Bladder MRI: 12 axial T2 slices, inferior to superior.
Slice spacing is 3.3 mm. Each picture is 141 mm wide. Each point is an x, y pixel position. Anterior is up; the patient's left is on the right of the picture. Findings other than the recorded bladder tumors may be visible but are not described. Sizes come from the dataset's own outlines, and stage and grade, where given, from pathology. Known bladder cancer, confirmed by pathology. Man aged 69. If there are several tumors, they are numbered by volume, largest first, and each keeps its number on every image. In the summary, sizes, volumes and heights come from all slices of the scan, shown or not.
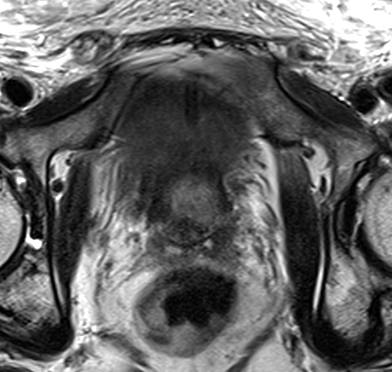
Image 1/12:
This image lies below the recorded tumor.
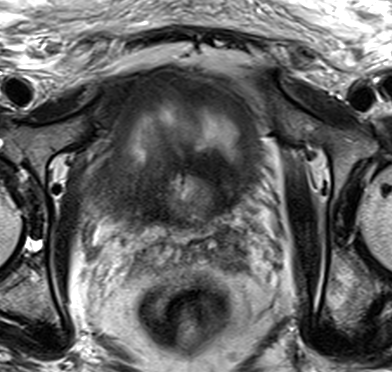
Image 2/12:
There are two recorded tumor areas on this image, sized in this plane. Tumor (larger area) at (189, 125): 37 x 20 mm, below its largest section. Tumor (smaller area) at (125, 175): 14 x 13 mm to the patient's right of the midline.
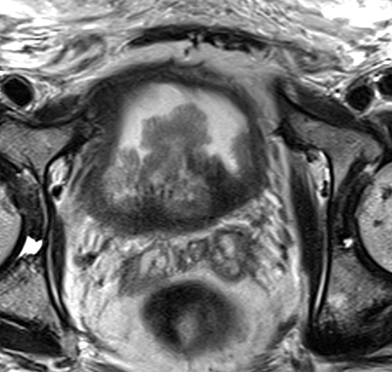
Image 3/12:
A tumor is seen; it measures 59 x 41 mm on this slice. Position: tumor (177, 167).
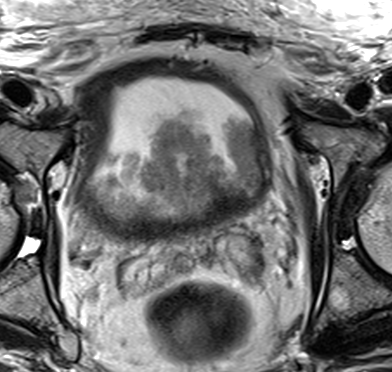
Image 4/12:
There is a tumor, 63 x 36 mm on this image. Position: tumor (179, 175).
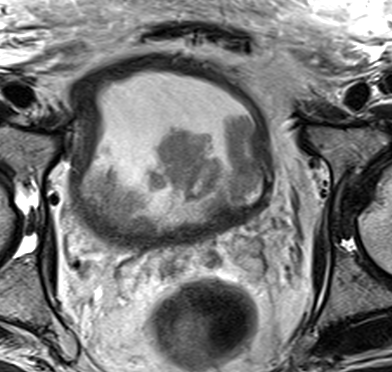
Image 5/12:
There are two recorded tumor areas on this image, sized in this plane. Tumor (larger area) at (188, 162): 67 x 38 mm. Tumor (smaller area) at (106, 149): 5 x 4 mm to the patient's right of the midline.
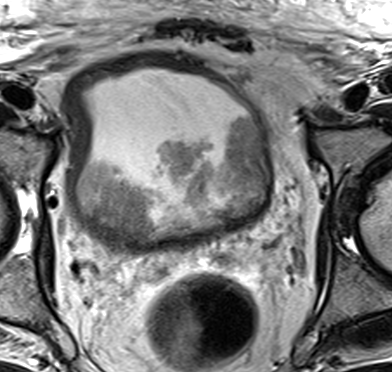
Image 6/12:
A tumor is seen; it measures 71 x 42 mm on this slice. Position: tumor (113, 203).
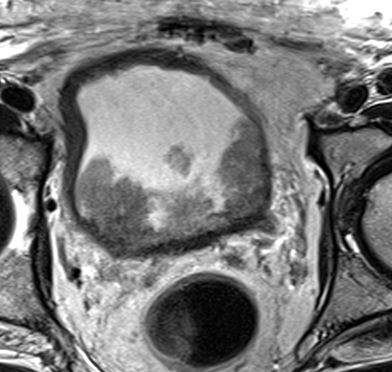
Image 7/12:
There are two recorded tumor areas on this image, sized in this plane. Tumor (larger area) at (134, 217): 71 x 40 mm. Tumor (smaller area) at (177, 156): 13 x 11 mm.
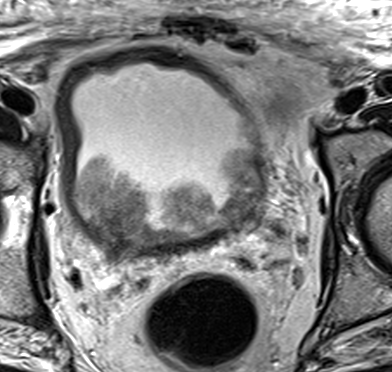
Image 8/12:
A tumor measures 70 x 44 mm in this plane. Position: tumor (115, 200).
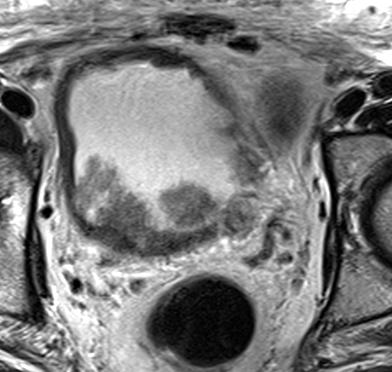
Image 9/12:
There are three recorded tumor areas on this image, sized in this plane. Tumor (largest area) at (99, 193): 54 x 28 mm, largest section on another slice. Tumor (smaller area) at (240, 165): 17 x 12 mm on the patient's left. Tumor (smaller area) at (229, 130): 8 x 4 mm on the patient's left.
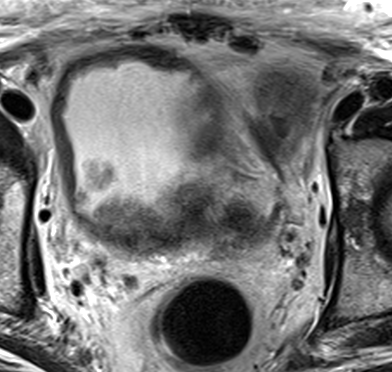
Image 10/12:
Two tumor areas are recorded; sizes are in this plane. Tumor (larger area) at (127, 212): 44 x 22 mm, largest section on another slice. Tumor (smaller area) at (99, 174): 21 x 16 mm on the patient's right.
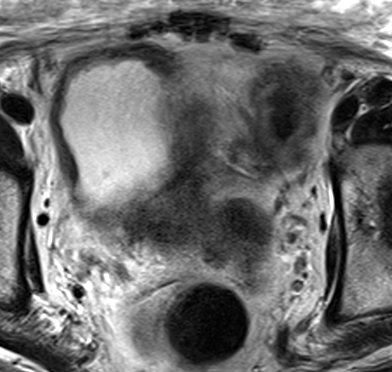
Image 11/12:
There are two recorded tumor areas on this image, sized in this plane. Tumor (larger area) at (151, 181): 26 x 7 mm to the patient's right of the midline, largest section on another slice. Tumor (smaller area) at (103, 170): 4 x 4 mm on the patient's right.
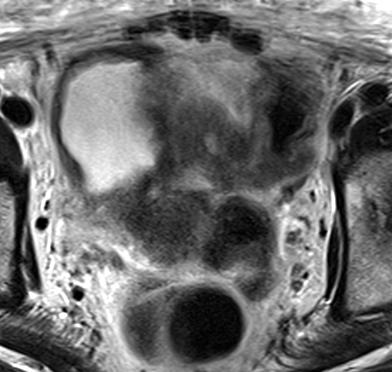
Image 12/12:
The slice passes just above the recorded tumor.
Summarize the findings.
There is one recorded bladder tumor. The tumor: 71 x 42 x 33 mm, about 39 mL; largest cross-section at or near image 6. On pathology this was non-muscle-invasive (Ta, non-invasive papillary carcinoma) and low grade.